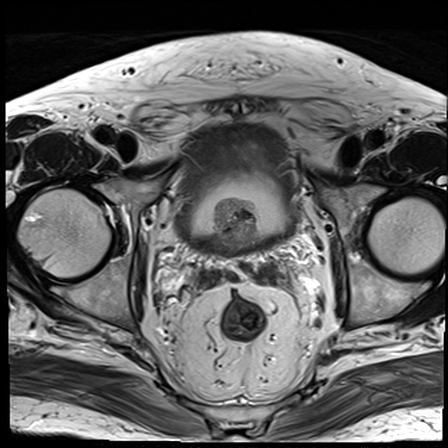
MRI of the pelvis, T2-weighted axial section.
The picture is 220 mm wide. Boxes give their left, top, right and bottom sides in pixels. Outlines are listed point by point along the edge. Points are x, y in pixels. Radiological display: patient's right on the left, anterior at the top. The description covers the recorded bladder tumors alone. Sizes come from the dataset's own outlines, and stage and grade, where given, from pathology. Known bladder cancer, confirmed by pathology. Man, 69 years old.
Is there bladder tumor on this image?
A bladder mass is seen; it measures 2.9 x 2.5 cm on this slice.
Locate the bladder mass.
Outline (227, 198) (248, 199) (258, 210) (255, 228) (259, 240) (254, 247) (230, 249) (214, 230) (217, 202).
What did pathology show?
Pathology recorded a low-grade, non-muscle-invasive tumor (pTa).